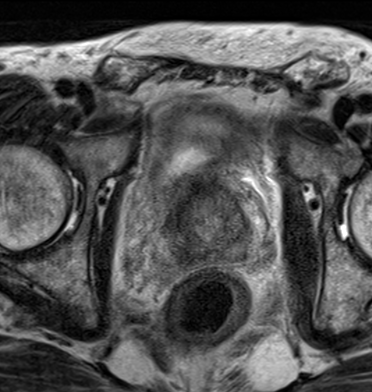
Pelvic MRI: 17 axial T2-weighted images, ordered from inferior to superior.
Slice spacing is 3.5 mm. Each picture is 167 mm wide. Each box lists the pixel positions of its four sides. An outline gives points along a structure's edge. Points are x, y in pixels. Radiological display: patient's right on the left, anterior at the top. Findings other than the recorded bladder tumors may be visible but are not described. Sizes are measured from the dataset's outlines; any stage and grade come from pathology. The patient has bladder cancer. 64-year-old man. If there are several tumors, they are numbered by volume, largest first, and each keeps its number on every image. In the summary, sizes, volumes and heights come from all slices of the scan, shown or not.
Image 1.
The slice passes just below the recorded tumor.
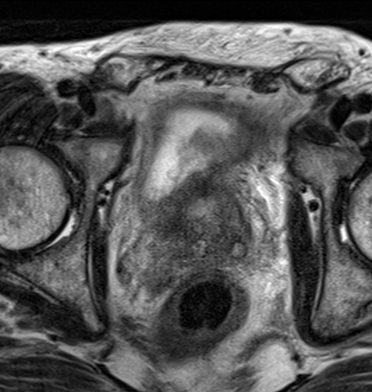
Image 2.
A mass is seen; it measures 4.8 x 2.6 cm on this slice. This slice lies below its largest section. Position: mass box left=171, top=116, right=272, bottom=180.
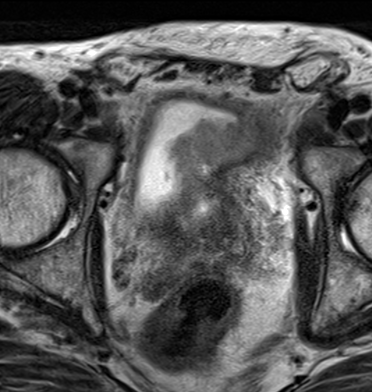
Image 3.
A mass is seen; it measures 6.2 x 4.1 cm on this slice. Position: mass box left=160, top=106, right=278, bottom=213.
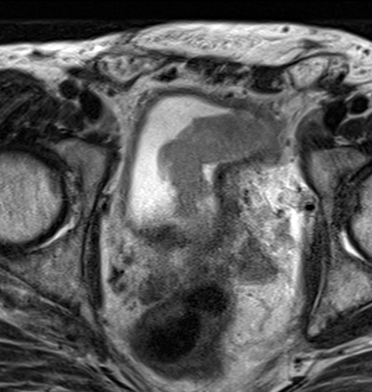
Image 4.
A mass is seen; it measures 5.9 x 3.6 cm on this slice. Position: mass box left=155, top=110, right=276, bottom=215.
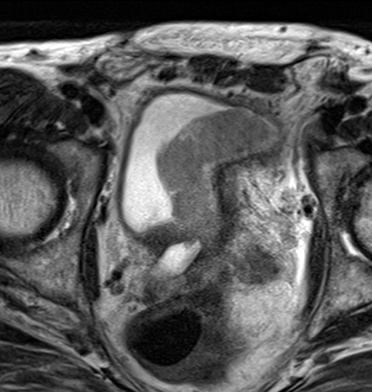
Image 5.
There is a mass, 6.6 x 4.8 cm on this image. Position: mass box left=153, top=107, right=280, bottom=250.
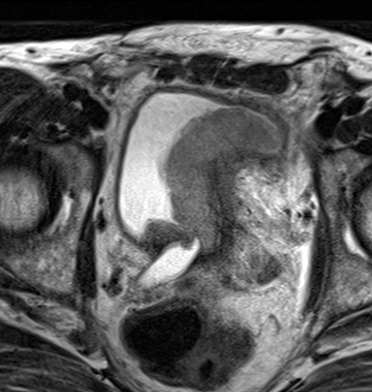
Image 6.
A mass is seen; it measures 7.0 x 4.7 cm on this slice. Position: mass box left=155, top=106, right=289, bottom=254.
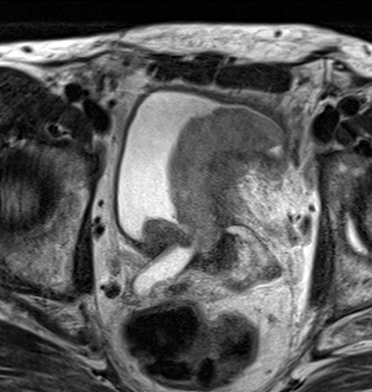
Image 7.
A mass measures 6.7 x 4.8 cm in this plane. Position: mass box left=163, top=107, right=286, bottom=251.
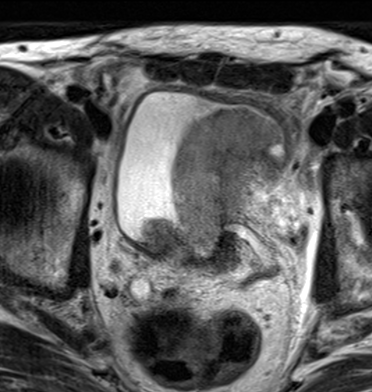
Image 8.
A mass is seen; it measures 7.0 x 4.6 cm on this slice. Position: mass box left=170, top=106, right=283, bottom=252.
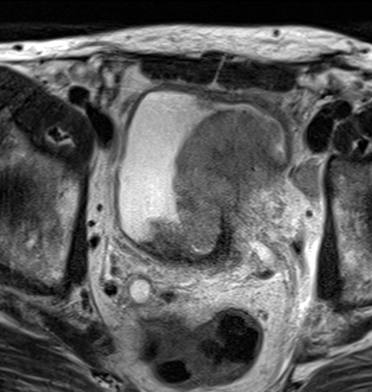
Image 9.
A mass measures 7.0 x 4.8 cm in this plane. Position: mass box left=169, top=107, right=287, bottom=251.
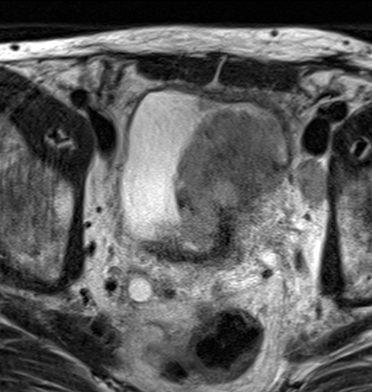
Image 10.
A mass is seen; it measures 6.8 x 5.0 cm on this slice. Position: mass box left=170, top=109, right=289, bottom=250.
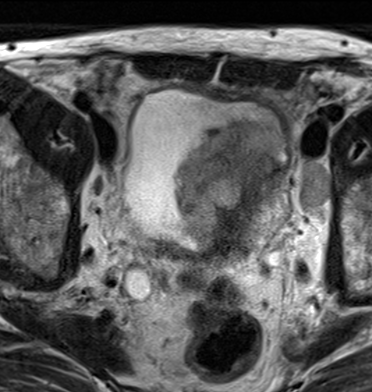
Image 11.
A mass measures 6.5 x 4.6 cm in this plane. Position: mass box left=174, top=118, right=289, bottom=248.
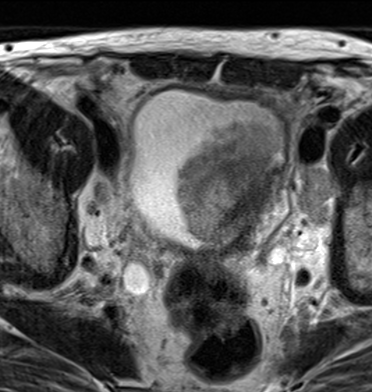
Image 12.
A mass is seen; it measures 6.2 x 4.1 cm on this slice. Position: mass box left=174, top=118, right=283, bottom=244.
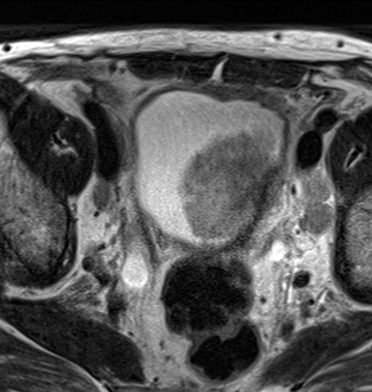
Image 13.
A mass is seen; it measures 6.1 x 4.0 cm on this slice. Position: mass box left=175, top=121, right=279, bottom=243.
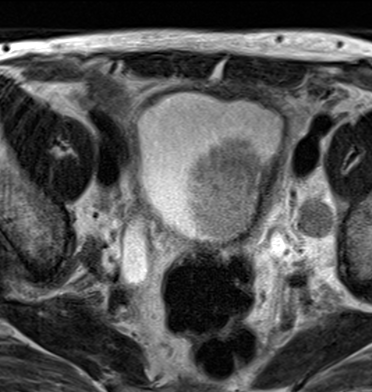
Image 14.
A mass is seen; it measures 5.0 x 3.6 cm on this slice. Position: mass box left=185, top=136, right=272, bottom=240.
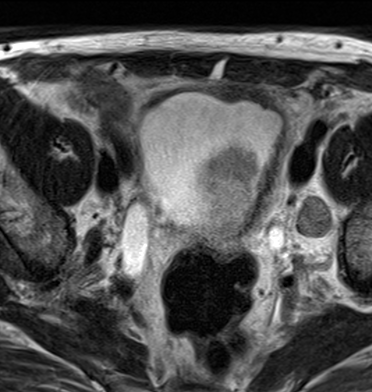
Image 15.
A mass measures 4.6 x 3.0 cm in this plane. It is larger on other slices. Position: mass box left=198, top=146, right=261, bottom=244.
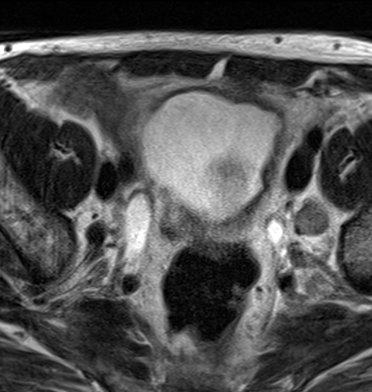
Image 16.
A mass measures 3.0 x 2.4 cm in this plane. Its largest section is on another slice. Position: mass box left=198, top=152, right=250, bottom=216.
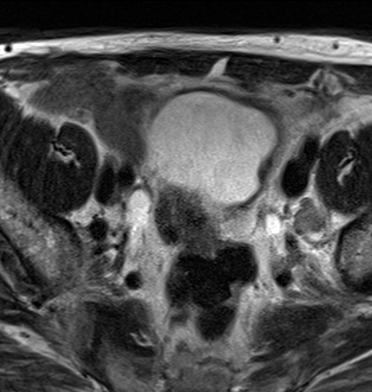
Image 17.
This image lies above the recorded tumor.
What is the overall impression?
A single bladder tumor is recorded. The tumor: 6.8 x 5.0 x 5.3 cm, about 91 mL; largest cross-section at or near image 10. Recorded pathology: muscle-invasive, T3.